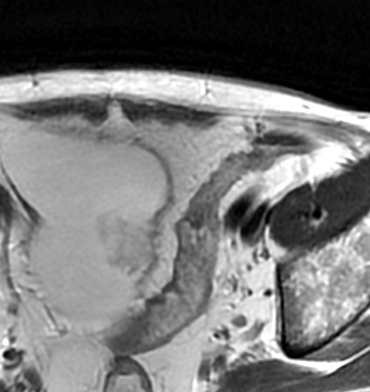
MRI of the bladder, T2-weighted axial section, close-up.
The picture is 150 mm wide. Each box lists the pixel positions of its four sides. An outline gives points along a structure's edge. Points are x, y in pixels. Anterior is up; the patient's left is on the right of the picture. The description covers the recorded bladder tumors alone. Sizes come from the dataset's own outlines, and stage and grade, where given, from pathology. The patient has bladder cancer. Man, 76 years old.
There is a bladder tumor, 30 x 24 mm on this image. It is larger on other slices.
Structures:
- Bladder tumor: outline (110, 210) (116, 210) (127, 219) (144, 215) (153, 226) (153, 260) (132, 274) (130, 266) (118, 267) (110, 259) (97, 227) (97, 217)